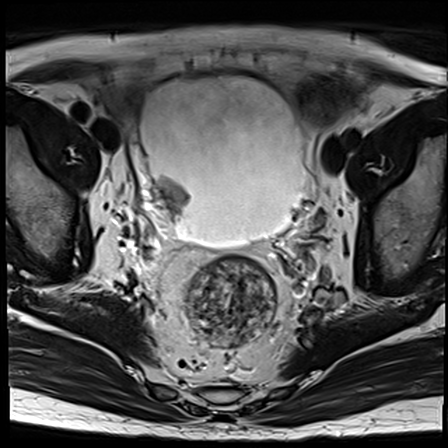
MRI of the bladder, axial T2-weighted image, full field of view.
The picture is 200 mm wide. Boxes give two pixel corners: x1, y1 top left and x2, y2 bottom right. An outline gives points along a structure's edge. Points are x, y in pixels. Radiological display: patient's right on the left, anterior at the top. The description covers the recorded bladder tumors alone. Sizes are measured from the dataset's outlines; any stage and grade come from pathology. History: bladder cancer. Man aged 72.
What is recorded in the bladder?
There is a bladder mass to the patient's right of the midline, 24 x 15 mm on this image.
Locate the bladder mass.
Box x1=155 y1=174 x2=192 y2=224.
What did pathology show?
On pathology this was non-muscle-invasive (T1, invading subepithelial connective tissue) and high grade.